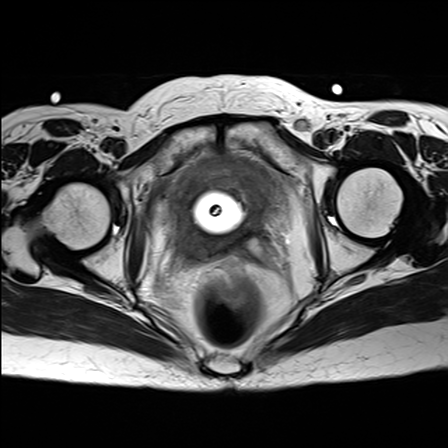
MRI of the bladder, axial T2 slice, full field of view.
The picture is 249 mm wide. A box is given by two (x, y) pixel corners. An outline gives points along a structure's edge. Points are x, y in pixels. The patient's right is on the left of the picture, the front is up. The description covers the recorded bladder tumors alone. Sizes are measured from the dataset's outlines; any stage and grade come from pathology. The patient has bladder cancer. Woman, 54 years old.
A tumor measures 65 x 56 mm in this plane.
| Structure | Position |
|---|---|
| tumor | outline (195, 160) (247, 163) (272, 184) (273, 191) (255, 240) (213, 258) (198, 258) (175, 247) (168, 224) (168, 193) (182, 170) |
Pathology recorded a high-grade, muscle-invasive tumor (pT4).